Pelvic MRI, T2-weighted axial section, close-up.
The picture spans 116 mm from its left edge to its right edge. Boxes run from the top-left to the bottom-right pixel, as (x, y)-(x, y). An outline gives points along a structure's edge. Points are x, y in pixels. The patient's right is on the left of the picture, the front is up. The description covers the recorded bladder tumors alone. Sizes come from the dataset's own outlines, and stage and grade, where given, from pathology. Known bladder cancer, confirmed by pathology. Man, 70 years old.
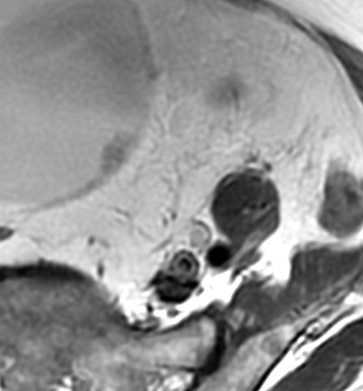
Findings: There is a tumor on the patient's left, 2.1 x 1.0 cm on this image. It is larger on other slices.
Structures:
- Tumor: outline (115, 133) (124, 133) (133, 138) (135, 149) (118, 173) (109, 175) (100, 182) (89, 184) (100, 168) (104, 151)